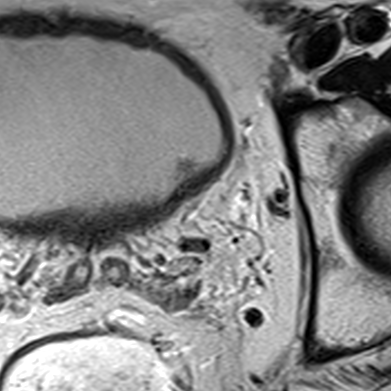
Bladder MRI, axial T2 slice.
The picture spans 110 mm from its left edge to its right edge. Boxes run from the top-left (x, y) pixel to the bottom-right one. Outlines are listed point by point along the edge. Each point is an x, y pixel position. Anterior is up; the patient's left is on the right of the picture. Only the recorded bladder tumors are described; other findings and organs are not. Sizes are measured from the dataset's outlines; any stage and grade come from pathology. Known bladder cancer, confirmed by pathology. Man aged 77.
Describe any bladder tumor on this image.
There is a bladder mass to the patient's left of the midline, 9 x 8 mm on this image. This slice lies below its largest section.
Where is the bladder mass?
Box (174, 156) to (202, 179).